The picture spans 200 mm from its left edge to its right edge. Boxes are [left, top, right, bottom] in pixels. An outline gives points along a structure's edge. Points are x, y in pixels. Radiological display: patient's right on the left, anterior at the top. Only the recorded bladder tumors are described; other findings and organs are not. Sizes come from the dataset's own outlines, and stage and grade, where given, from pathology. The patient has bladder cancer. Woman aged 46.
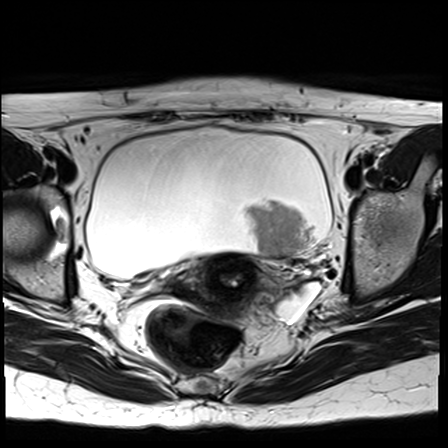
MRI of the pelvis, axial T2 slice.
The tumor is seen at outline 270,198 300,207 307,224 314,223 314,228 310,230 311,237 318,240 296,252 259,255 249,233 255,228 244,220 241,209 249,205 258,206 258,199.
A tumor is seen to the patient's left of the midline; it measures 3.8 x 2.7 cm on this slice.
On pathology this was non-muscle-invasive (Ta, non-invasive papillary carcinoma) and high grade.